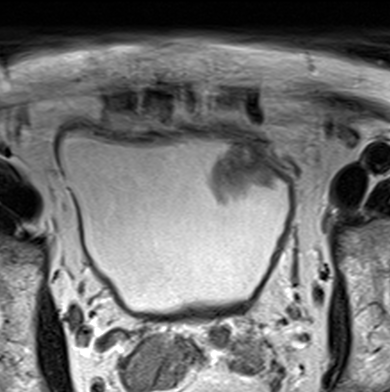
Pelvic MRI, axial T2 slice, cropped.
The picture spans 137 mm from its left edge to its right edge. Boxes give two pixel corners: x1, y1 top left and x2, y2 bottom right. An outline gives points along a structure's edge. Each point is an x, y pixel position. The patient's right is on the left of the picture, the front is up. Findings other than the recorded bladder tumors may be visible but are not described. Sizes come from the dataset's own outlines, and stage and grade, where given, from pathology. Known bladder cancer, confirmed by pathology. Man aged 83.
Positions:
- Bladder tumor: outline 232,141 245,147 275,175 275,188 254,184 246,197 216,204 207,184 209,173 214,157 223,156
A bladder tumor measures 2.5 x 2.2 cm in this plane.